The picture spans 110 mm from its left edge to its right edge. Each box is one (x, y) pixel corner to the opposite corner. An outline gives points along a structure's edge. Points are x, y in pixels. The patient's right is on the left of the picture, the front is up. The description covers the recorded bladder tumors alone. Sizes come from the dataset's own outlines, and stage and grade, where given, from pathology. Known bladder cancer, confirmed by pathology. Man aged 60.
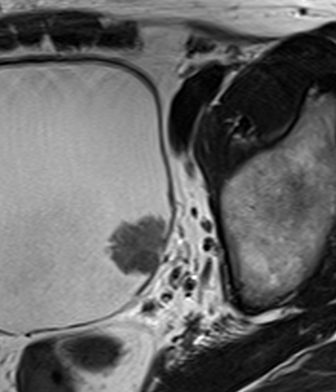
Pelvic MRI, axial T2 slice, cropped.
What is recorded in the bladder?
A bladder tumor on the patient's left measures 24 x 20 mm in this plane.
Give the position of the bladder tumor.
Box (103, 210) to (167, 274).
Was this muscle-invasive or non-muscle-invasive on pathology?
On pathology this was non-muscle-invasive (Ta, non-invasive papillary carcinoma) and low grade.